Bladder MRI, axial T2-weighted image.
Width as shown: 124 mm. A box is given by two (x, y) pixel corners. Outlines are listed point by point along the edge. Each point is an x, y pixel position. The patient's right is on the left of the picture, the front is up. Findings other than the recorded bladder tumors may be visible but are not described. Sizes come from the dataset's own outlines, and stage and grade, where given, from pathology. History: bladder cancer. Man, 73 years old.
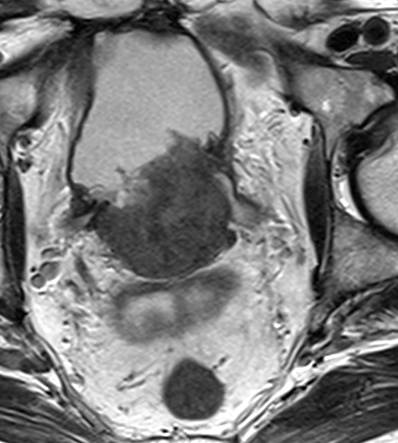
A bladder tumor measures 4.8 x 4.2 cm in this plane.
The bladder tumor lies at outline (172, 130) (204, 139) (224, 199) (226, 231) (222, 247) (185, 273) (155, 278) (133, 272) (113, 256) (96, 234) (90, 211) (108, 195) (123, 203) (139, 203) (139, 168) (169, 144).
On pathology this was muscle-invasive (T3, invading perivesical tissue) and high grade.